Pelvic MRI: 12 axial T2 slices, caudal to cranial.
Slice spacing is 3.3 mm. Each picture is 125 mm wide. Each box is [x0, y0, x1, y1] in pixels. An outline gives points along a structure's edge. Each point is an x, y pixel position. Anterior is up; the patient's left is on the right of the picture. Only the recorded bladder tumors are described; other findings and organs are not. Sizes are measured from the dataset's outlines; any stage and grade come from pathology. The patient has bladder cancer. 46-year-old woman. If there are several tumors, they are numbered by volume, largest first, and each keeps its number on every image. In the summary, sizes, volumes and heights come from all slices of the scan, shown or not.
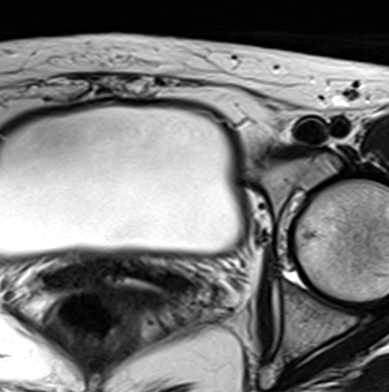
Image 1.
The slice passes just below the recorded tumor.
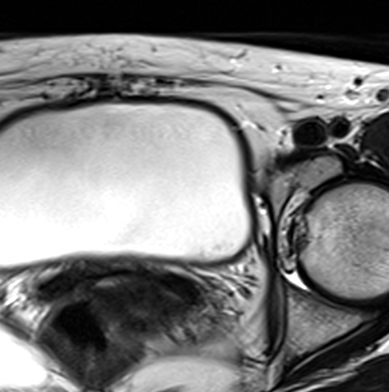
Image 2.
There are two recorded tumor areas on this image, sized in this plane. Tumor (larger area) at box [192, 249, 207, 257]: 5 x 4 mm to the patient's left of the midline, largest section on another slice. Tumor (smaller area) at box [216, 241, 230, 248]: 5 x 3 mm to the patient's left of the midline.
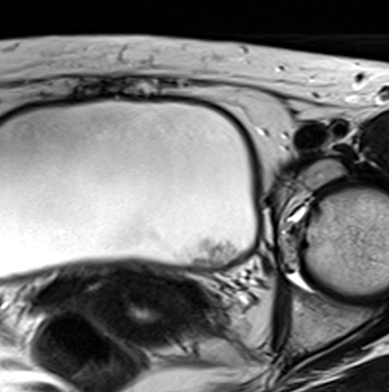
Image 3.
A bladder tumor is seen to the patient's left of the midline; it measures 16 x 11 mm on this slice. Its largest section is on another slice. Position: bladder tumor box [190, 239, 236, 265].
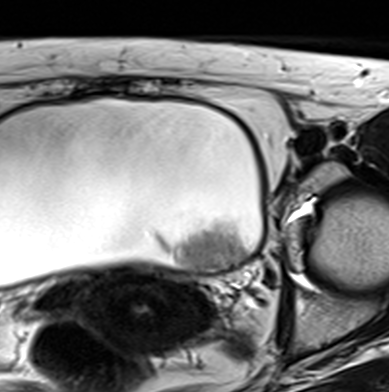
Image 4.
A bladder tumor to the patient's left of the midline measures 32 x 20 mm in this plane. It is larger on other slices. Position: bladder tumor box [153, 212, 251, 271].
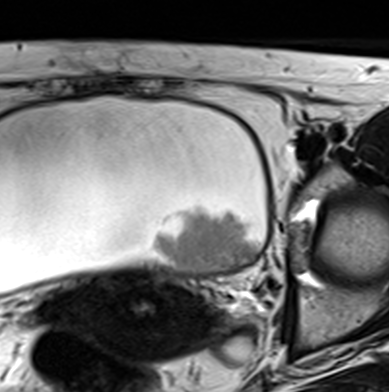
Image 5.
A bladder tumor is seen to the patient's left of the midline; it measures 36 x 26 mm on this slice. Position: bladder tumor box [151, 196, 263, 273].
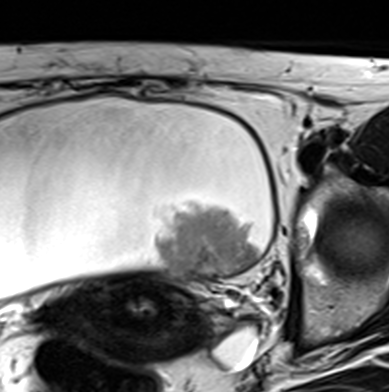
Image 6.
There is a bladder tumor on the patient's left, 38 x 28 mm on this image. Position: bladder tumor box [153, 198, 263, 275].
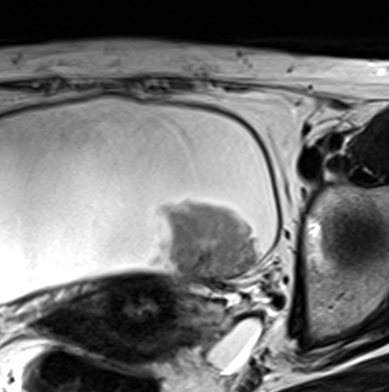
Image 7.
A bladder tumor is seen to the patient's left of the midline; it measures 38 x 27 mm on this slice. Position: bladder tumor box [150, 196, 261, 279].
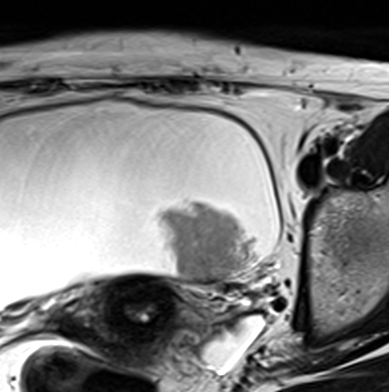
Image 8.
A bladder tumor is seen to the patient's left of the midline; it measures 38 x 27 mm on this slice. Position: bladder tumor box [153, 198, 261, 279].
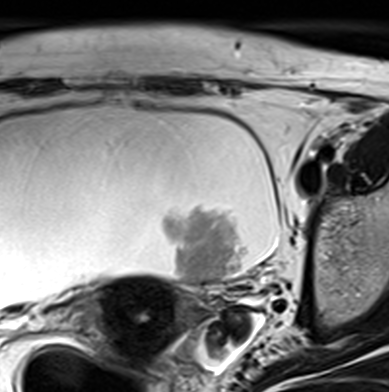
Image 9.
A bladder tumor on the patient's left measures 31 x 29 mm in this plane. Position: bladder tumor box [161, 204, 250, 281].
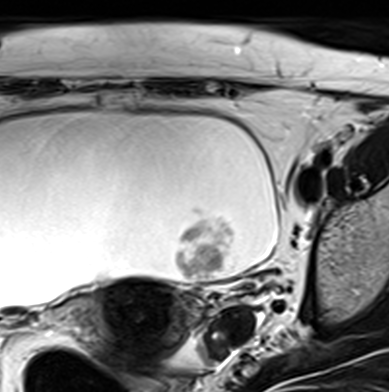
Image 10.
A bladder tumor to the patient's left of the midline measures 25 x 19 mm in this plane. This slice lies above its largest section. Position: bladder tumor box [175, 206, 236, 281].
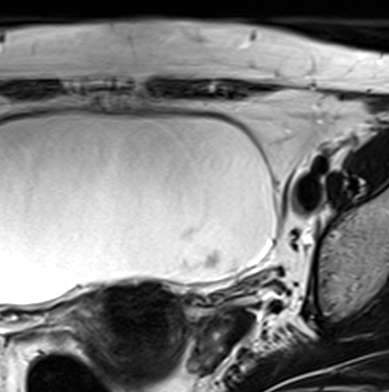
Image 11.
There are three recorded tumor areas on this image, sized in this plane. Tumor (largest area) at box [204, 247, 218, 271]: 9 x 5 mm to the patient's left of the midline, above its largest section. Tumor (smaller area) at box [179, 258, 195, 269]: 6 x 5 mm on the patient's left. Tumor (smaller area) at box [181, 229, 193, 240]: 6 x 4 mm on the patient's left.
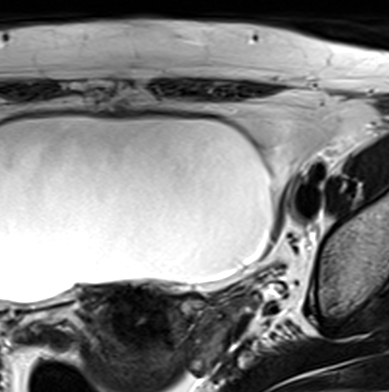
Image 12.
This image lies above the recorded tumor.
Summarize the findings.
- A single bladder tumor is recorded.
- The tumor: 38 x 27 x 33 mm to the patient's left of the midline, about 13 mL; largest cross-section at or near image 7.
- Pathology: non-muscle-invasive bladder cancer, pTa, high grade.